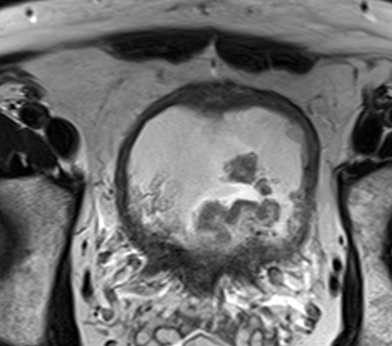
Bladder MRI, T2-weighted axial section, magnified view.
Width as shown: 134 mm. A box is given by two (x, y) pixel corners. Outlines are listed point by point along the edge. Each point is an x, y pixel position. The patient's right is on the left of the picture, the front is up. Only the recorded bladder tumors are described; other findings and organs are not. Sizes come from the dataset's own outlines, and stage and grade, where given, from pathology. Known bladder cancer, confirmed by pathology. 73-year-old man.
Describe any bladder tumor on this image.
Two tumor areas are recorded; sizes are in this plane. Area 1: 41 x 25 mm. Area 2: 22 x 15 mm.
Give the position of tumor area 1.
Outline (301, 186) (305, 219) (303, 228) (290, 241) (267, 245) (250, 237) (236, 250) (221, 250) (206, 245) (206, 239) (217, 237) (216, 234) (194, 232) (192, 214) (205, 199) (226, 203) (272, 199) (279, 206) (279, 217) (270, 226) (283, 236) (294, 203) (288, 192).
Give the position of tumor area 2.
Outline (239, 152) (254, 152) (257, 155) (257, 166) (265, 166) (265, 175) (281, 181) (268, 183) (276, 188) (268, 195) (252, 194) (239, 179) (219, 179) (223, 175) (221, 164).
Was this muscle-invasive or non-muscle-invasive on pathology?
Pathology recorded a high-grade, non-muscle-invasive tumor (pT1).